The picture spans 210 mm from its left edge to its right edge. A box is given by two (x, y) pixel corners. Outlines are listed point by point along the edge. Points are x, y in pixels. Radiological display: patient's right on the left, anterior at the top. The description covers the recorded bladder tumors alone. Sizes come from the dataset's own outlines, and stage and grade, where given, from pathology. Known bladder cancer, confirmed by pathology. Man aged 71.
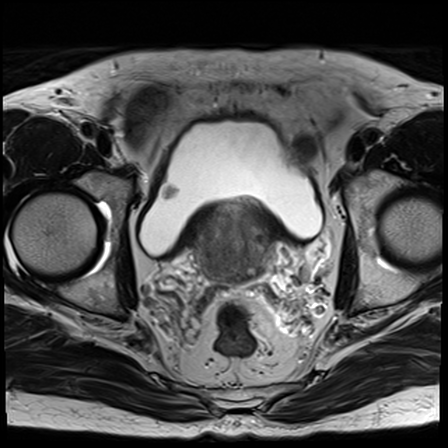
MRI of the pelvis, axial T2-weighted image, full field of view.
Findings: A mass to the patient's right of the midline measures 14 x 10 mm in this plane.
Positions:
- Mass: outline (167, 171) (168, 175) (167, 182) (172, 184) (179, 191) (175, 198) (171, 199) (164, 199) (161, 196) (163, 188) (168, 184) (163, 182) (167, 175)
Pathology: non-muscle-invasive bladder cancer, pTa, low grade.